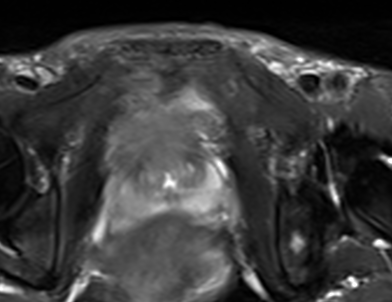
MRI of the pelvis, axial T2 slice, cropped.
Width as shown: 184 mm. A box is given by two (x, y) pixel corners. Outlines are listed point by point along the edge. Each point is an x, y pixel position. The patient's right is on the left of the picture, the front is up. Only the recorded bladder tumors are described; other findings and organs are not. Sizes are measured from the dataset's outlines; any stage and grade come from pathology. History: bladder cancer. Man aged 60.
A mass is seen; it measures 47 x 34 mm on this slice. This slice lies below its largest section.
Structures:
- Mass: box (109, 100)-(199, 169)